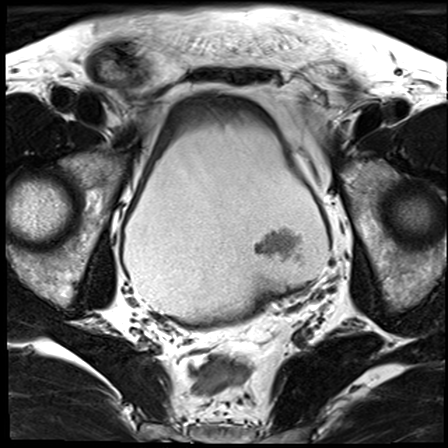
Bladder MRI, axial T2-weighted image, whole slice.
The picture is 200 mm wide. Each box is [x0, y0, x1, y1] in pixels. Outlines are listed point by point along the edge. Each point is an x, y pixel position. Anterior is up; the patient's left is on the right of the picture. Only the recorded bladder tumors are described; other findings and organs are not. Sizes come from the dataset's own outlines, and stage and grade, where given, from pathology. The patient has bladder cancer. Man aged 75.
A tumor is seen on the patient's left; it measures 25 x 18 mm on this slice.
The tumor is seen at box [253, 225, 304, 264].
Pathology result: pTa, non-invasive papillary carcinoma; low grade.